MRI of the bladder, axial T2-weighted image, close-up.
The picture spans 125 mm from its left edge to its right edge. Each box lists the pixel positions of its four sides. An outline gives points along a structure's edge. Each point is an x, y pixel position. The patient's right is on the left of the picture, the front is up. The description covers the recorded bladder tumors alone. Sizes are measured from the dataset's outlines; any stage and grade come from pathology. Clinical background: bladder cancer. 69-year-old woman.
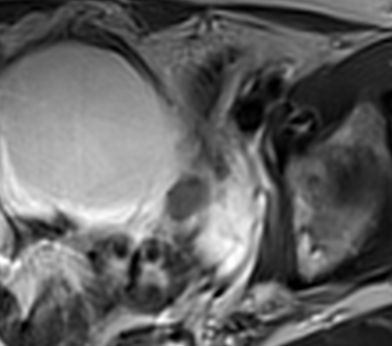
A tumor on the patient's left measures 1.8 x 1.5 cm in this plane.
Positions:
- Tumor: outline (196, 175) (200, 175) (207, 185) (207, 203) (193, 217) (175, 221) (164, 193) (175, 182)
Pathology recorded a low-grade, non-muscle-invasive tumor (pTa).